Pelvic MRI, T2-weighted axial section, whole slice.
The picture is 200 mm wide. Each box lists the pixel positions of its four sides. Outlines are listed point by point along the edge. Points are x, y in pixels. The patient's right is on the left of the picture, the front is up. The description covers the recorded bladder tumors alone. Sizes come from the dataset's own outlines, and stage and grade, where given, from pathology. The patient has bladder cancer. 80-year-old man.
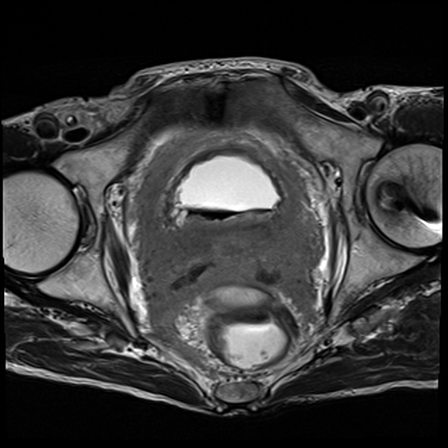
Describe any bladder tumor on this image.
There is a tumor, 110 x 96 mm on this image.
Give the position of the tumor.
Outline (205, 129) (254, 136) (286, 161) (317, 220) (322, 289) (315, 324) (310, 328) (266, 290) (248, 283) (227, 283) (184, 305) (179, 331) (203, 357) (200, 367) (191, 367) (147, 328) (144, 297) (126, 240) (126, 217) (158, 137).
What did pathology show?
Pathology recorded a high-grade, muscle-invasive tumor (pT4).